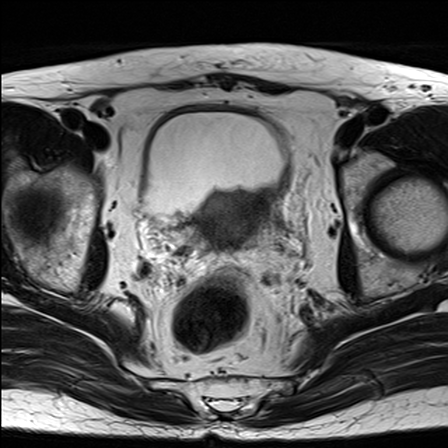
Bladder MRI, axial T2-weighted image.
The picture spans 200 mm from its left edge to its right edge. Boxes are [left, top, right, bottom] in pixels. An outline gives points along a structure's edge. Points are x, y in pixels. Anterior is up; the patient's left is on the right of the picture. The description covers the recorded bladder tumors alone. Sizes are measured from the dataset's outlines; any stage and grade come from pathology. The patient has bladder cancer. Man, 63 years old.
There are two recorded tumor areas on this image, sized in this plane. Area 1: 5.5 x 4.2 cm. Area 2: 6 x 5 mm on the patient's right.
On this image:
- Tumor area 1: outline 286,161 289,161 290,186 284,193 283,223 293,231 266,228 259,234 256,247 235,251 233,255 226,249 221,254 205,251 210,242 196,223 185,221 202,193 214,185 230,188 241,184 251,188 255,182 276,179
- Tumor area 2: box [174, 207, 182, 217]
Pathology recorded a high-grade, muscle-invasive tumor (pT2).